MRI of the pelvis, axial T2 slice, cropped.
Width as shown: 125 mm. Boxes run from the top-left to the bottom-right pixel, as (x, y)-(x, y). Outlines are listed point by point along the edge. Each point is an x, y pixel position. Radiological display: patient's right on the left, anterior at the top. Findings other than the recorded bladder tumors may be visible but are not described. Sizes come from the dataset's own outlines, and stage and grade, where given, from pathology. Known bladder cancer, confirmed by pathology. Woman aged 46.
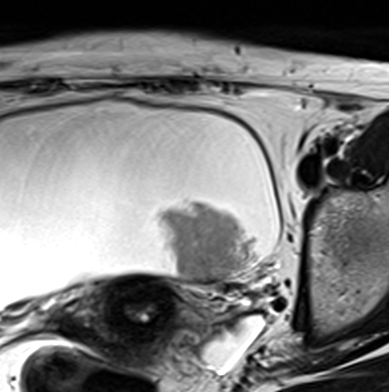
There is a mass on the patient's left, 3.8 x 2.7 cm on this image.
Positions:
- Mass: box (153, 198)-(261, 279)
On pathology this was non-muscle-invasive (Ta, non-invasive papillary carcinoma) and high grade.